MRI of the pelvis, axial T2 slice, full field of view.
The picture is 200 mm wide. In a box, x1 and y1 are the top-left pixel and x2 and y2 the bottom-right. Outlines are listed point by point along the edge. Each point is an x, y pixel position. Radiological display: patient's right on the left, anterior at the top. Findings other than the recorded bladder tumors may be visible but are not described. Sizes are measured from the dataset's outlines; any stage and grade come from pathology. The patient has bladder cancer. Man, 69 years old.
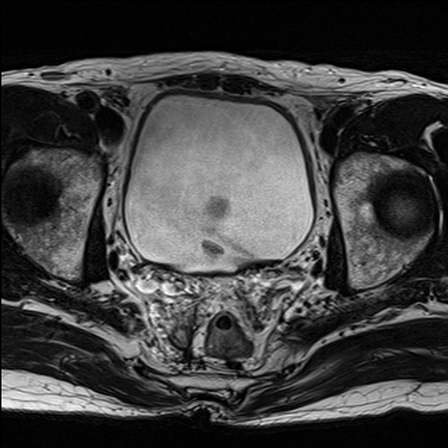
A tumor is seen; it measures 12 x 6 mm on this slice.
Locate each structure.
The tumor occupies box x1=202 y1=239 x2=223 y2=252.
Pathology: non-muscle-invasive bladder cancer, pTa, low grade.